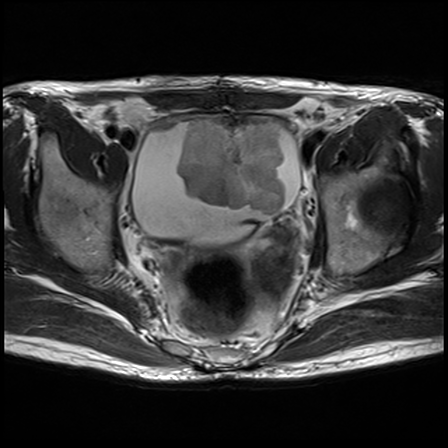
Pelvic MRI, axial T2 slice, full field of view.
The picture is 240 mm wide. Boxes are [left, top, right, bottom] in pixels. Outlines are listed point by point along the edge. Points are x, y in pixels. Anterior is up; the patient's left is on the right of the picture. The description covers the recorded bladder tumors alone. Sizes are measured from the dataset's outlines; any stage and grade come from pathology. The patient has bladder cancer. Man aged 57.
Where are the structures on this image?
The bladder tumor occupies box [176, 116, 286, 215].
A bladder tumor measures 73 x 66 mm in this plane.
Pathology: muscle-invasive bladder cancer, pT2, low grade.